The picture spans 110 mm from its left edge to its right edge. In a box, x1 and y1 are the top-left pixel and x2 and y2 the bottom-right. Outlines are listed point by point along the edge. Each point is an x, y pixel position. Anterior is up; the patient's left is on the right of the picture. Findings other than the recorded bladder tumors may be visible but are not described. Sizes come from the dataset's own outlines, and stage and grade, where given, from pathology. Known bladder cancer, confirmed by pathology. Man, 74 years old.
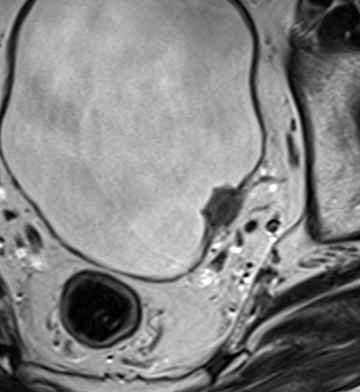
MRI of the pelvis, T2-weighted axial section, cropped.
A tumor is seen on the patient's left; it measures 20 x 10 mm on this slice.
[{"name": "tumor", "at": "outline 218,185 238,185 238,205 224,224 214,226 210,238 205,240 205,220 201,208"}]
On pathology this was muscle-invasive (T3, invading perivesical tissue) and high grade.